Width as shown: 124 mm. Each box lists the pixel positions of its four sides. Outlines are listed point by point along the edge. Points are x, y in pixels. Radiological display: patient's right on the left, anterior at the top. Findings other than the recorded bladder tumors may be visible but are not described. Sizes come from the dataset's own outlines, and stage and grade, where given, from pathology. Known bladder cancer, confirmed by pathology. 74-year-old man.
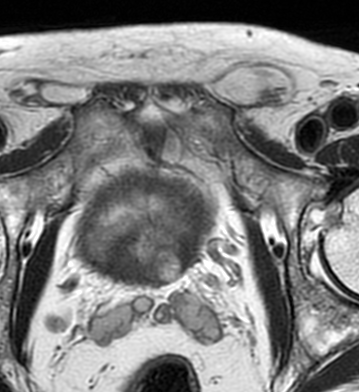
MRI of the pelvis, T2-weighted axial section.
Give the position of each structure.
The bladder tumor is seen at box left=86, top=213, right=136, bottom=265.
A bladder tumor is seen; it measures 2.1 x 1.3 cm on this slice. This slice lies below its largest section.